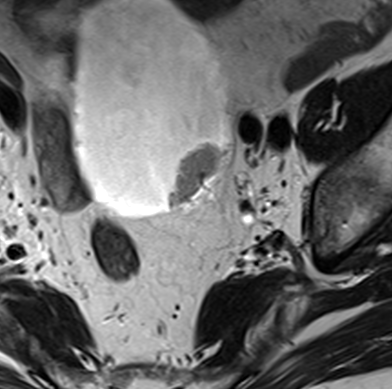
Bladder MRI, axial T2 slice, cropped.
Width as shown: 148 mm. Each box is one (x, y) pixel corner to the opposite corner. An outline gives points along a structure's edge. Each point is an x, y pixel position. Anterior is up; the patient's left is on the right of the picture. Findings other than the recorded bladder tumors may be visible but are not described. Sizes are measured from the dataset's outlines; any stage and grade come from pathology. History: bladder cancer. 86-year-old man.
A tumor on the patient's left measures 32 x 14 mm in this plane. Its largest section is on another slice.
Tumor: outline 200,142 219,144 219,166 200,182 204,186 188,200 179,200 173,208 168,208 166,191 175,188 179,162 188,150.